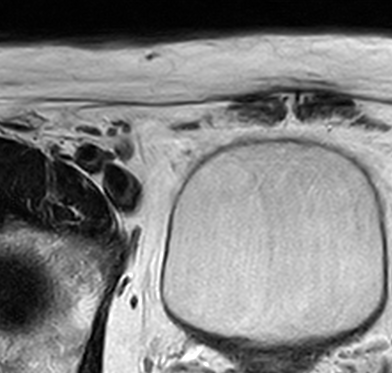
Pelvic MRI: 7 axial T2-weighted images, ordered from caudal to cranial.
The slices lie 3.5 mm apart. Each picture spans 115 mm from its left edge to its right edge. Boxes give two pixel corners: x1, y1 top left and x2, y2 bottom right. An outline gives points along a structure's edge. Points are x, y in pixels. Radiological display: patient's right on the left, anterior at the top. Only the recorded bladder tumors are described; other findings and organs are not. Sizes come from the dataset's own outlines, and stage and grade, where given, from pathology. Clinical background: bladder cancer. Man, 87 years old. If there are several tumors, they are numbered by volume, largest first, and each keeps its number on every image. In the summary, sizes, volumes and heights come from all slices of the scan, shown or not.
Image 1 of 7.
The slice passes just below the recorded tumor.
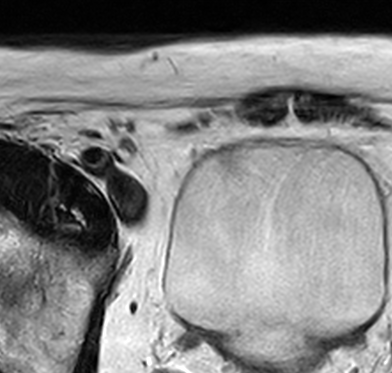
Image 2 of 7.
A bladder mass is seen; it measures 9 x 8 mm on this slice. Position: bladder mass box x1=216 y1=149 x2=245 y2=172.
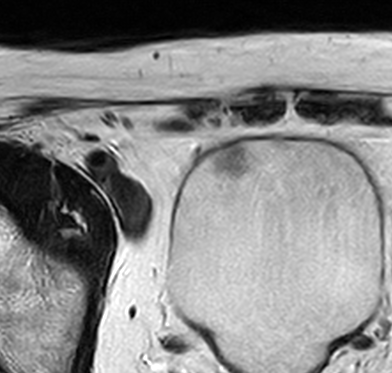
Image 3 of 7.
A bladder mass is seen; it measures 12 x 10 mm on this slice. Position: bladder mass box x1=211 y1=143 x2=249 y2=180.
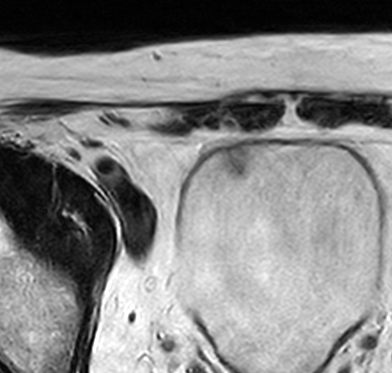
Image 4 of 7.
There is a bladder mass, 10 x 9 mm on this image. Position: bladder mass box x1=223 y1=143 x2=249 y2=178.
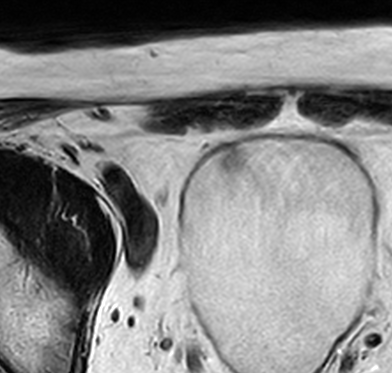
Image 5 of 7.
A bladder mass is seen; it measures 10 x 7 mm on this slice. Position: bladder mass box x1=221 y1=145 x2=250 y2=174.
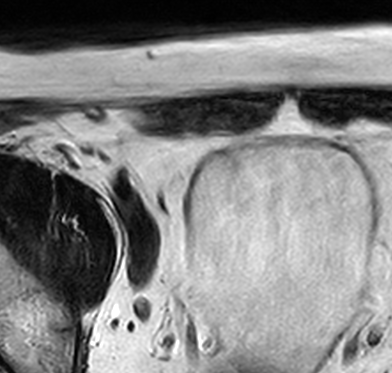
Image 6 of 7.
A bladder mass measures 7 x 6 mm in this plane. Its largest section is on another slice. Position: bladder mass box x1=223 y1=150 x2=240 y2=172.
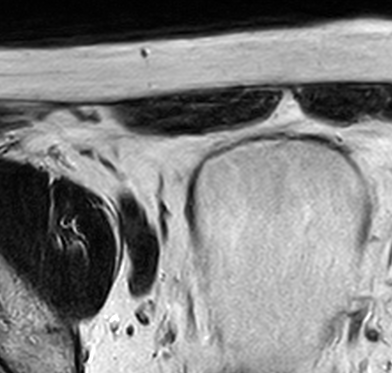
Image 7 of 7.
The slice passes just above the recorded tumor.
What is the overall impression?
A single bladder tumor is recorded. The tumor: 12 x 10 x 18 mm; largest cross-section at or near image 3. Pathology result: pTa, non-invasive papillary carcinoma; low grade.